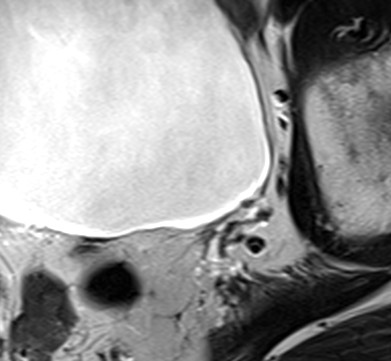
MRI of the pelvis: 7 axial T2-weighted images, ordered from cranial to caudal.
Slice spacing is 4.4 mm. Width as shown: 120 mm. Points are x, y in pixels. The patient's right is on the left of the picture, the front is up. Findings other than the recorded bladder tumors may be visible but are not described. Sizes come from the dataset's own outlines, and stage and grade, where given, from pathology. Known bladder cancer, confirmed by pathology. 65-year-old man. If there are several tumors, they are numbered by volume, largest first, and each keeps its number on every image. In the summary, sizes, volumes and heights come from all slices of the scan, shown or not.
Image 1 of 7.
The slice passes just above the recorded tumor.
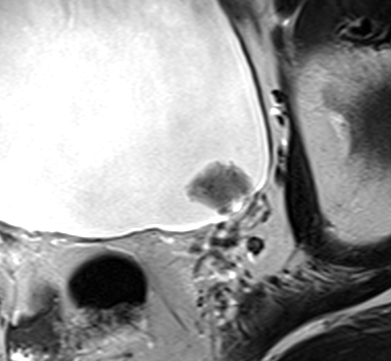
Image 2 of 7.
A bladder mass to the patient's left of the midline measures 22 x 18 mm in this plane. Position: bladder mass (219, 184).
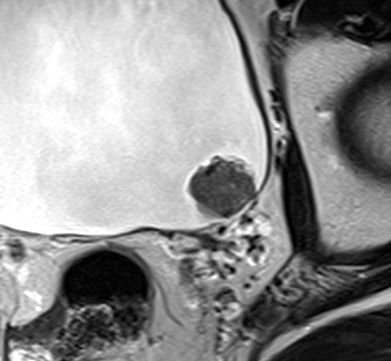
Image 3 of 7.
A bladder mass to the patient's left of the midline measures 22 x 20 mm in this plane. Position: bladder mass (219, 186).
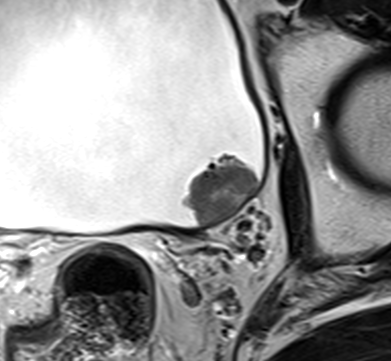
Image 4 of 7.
A bladder mass to the patient's left of the midline measures 25 x 20 mm in this plane. Position: bladder mass (217, 190).
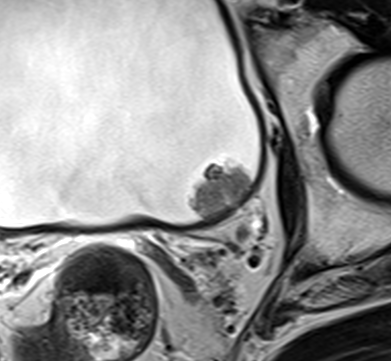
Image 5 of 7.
There is a bladder mass to the patient's left of the midline, 22 x 15 mm on this image. Position: bladder mass (221, 184).
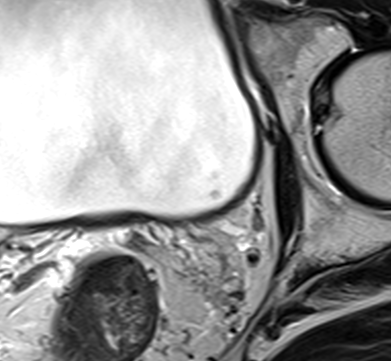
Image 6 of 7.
There is a bladder mass to the patient's left of the midline, 4 x 3 mm on this image. It is larger on other slices. Position: bladder mass (215, 195).
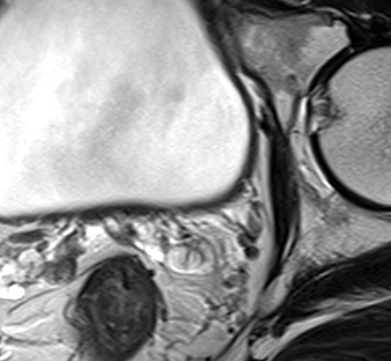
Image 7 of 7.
This image lies below the recorded tumor.
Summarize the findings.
- There is one recorded bladder tumor.
- The tumor: 25 x 20 x 22 mm to the patient's left of the midline, about 5 mL; largest cross-section at or near image 4.
- Pathology result: pT1, invading subepithelial connective tissue; high grade.